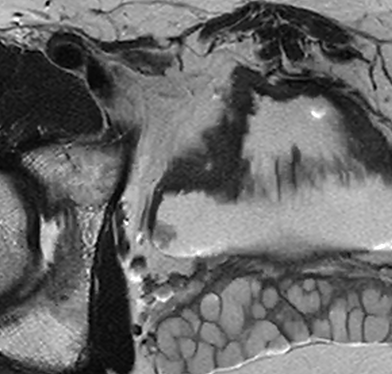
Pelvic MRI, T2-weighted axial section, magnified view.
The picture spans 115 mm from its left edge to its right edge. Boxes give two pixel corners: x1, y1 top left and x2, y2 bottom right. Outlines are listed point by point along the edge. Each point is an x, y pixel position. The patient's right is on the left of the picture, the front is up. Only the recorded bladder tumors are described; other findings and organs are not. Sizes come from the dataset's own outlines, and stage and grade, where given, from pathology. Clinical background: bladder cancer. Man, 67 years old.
Findings: A bladder tumor to the patient's right of the midline measures 9 x 7 mm in this plane.
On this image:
- Bladder tumor: box x1=153 y1=219 x2=176 y2=249
Recorded pathology: non-muscle-invasive, Ta.